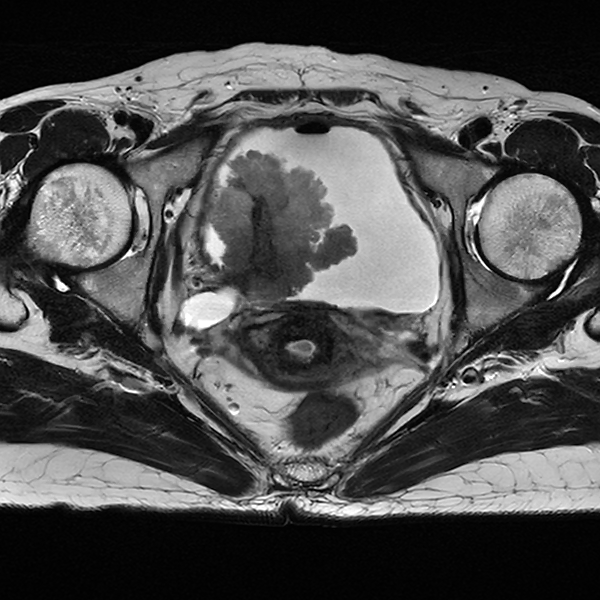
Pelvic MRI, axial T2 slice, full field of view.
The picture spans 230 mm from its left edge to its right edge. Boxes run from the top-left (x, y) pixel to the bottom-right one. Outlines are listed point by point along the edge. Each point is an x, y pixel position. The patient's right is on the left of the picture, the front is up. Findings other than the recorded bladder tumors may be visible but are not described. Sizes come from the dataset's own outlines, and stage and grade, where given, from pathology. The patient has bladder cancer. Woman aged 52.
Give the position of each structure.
The bladder tumor is seen at box (211, 151) to (356, 300).
A bladder tumor measures 6.0 x 5.5 cm in this plane.
Pathology recorded a high-grade, muscle-invasive tumor (pT2).